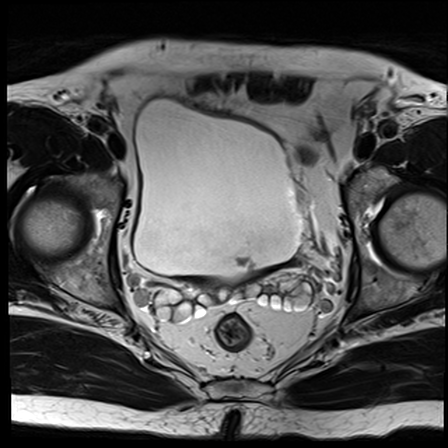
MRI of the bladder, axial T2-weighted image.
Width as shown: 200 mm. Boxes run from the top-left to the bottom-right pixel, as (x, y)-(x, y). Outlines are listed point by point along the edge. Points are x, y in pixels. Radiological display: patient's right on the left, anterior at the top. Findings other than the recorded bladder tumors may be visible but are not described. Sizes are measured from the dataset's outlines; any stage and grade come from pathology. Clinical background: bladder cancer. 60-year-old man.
A bladder mass is seen; it measures 9 x 7 mm on this slice.
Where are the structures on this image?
The bladder mass is seen at box (234, 255)-(252, 268).
On pathology this was non-muscle-invasive (Ta, non-invasive papillary carcinoma) and low grade.